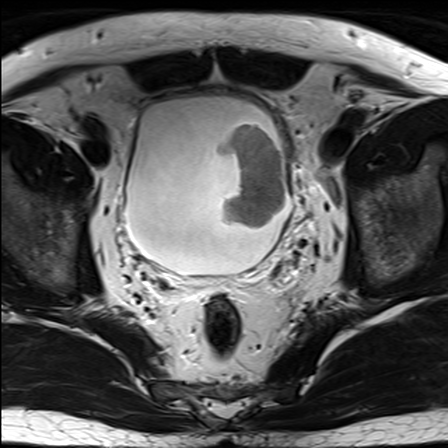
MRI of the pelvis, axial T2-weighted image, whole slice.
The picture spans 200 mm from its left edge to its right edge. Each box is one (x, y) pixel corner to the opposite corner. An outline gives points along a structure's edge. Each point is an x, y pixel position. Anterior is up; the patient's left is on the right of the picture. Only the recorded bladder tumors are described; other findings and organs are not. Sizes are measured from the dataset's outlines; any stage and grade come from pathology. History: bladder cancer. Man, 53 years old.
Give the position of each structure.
The tumor lies at box (216, 123) to (286, 229).
There is a tumor, 48 x 37 mm on this image.
Recorded pathology: muscle-invasive, T2.